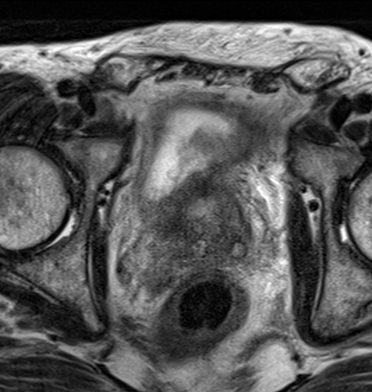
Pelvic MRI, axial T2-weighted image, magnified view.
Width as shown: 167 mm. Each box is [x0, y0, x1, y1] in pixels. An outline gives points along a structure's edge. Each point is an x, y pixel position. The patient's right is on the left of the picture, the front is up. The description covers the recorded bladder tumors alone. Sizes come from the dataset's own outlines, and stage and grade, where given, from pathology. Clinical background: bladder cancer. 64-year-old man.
A tumor measures 4.8 x 2.6 cm in this plane. Its largest section is on another slice.
[{"name": "tumor", "at": "outline 217,116 258,117 272,137 268,149 255,162 223,163 227,170 209,180 177,176 171,167 177,144 192,126"}]